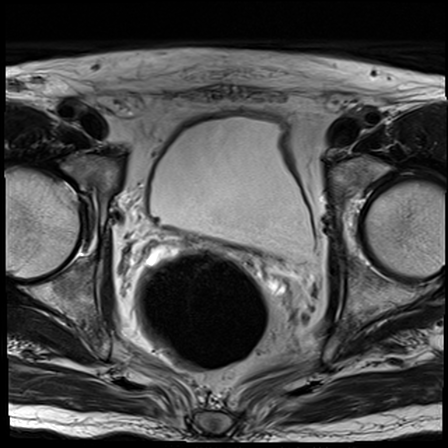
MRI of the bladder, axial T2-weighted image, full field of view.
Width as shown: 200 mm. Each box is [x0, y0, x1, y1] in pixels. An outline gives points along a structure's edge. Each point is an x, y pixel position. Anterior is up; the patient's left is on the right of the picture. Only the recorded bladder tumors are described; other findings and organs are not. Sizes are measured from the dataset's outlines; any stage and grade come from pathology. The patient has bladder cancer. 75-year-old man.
There is a tumor to the patient's right of the midline, 4 x 3 mm on this image. This slice lies below its largest section.
[{"name": "tumor", "at": "box [153, 216, 160, 222]"}]